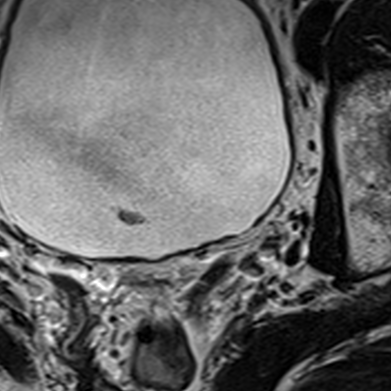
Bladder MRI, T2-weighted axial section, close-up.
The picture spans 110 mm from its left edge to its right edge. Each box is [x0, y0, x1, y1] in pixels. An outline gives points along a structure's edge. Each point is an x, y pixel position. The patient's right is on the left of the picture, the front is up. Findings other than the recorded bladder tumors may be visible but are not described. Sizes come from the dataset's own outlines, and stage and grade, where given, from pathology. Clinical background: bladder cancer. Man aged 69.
There is a tumor, 8 x 5 mm on this image. This slice lies above its largest section.
[{"name": "tumor", "at": "box [118, 209, 144, 226]"}]